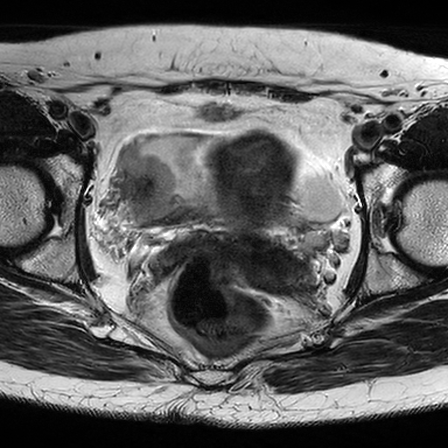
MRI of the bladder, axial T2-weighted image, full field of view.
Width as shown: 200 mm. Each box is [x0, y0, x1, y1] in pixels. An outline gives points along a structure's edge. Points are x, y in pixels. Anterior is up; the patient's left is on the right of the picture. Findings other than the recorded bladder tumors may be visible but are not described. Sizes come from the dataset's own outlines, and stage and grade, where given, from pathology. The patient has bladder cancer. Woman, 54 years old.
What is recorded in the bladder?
A tumor is seen on the patient's right; it measures 37 x 28 mm on this slice.
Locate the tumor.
Box [119, 145, 180, 224].
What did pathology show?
Pathology result: pT2, invading muscle; high grade.